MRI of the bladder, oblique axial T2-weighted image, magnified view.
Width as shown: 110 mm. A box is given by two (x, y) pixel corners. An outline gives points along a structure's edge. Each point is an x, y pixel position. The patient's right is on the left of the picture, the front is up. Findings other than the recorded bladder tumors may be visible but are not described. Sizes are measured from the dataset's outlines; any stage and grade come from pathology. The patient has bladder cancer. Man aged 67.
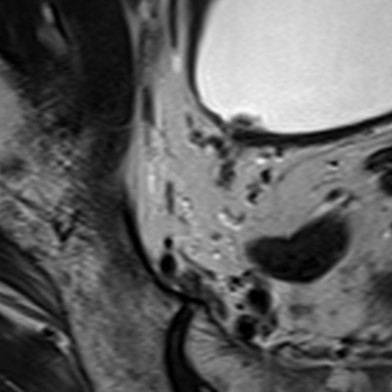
A bladder mass is seen on the patient's right; it measures 1.1 x 0.6 cm on this slice. This slice lies below its largest section.
The bladder mass lies at box (228, 111)-(266, 130).